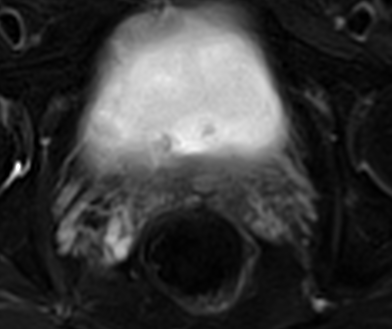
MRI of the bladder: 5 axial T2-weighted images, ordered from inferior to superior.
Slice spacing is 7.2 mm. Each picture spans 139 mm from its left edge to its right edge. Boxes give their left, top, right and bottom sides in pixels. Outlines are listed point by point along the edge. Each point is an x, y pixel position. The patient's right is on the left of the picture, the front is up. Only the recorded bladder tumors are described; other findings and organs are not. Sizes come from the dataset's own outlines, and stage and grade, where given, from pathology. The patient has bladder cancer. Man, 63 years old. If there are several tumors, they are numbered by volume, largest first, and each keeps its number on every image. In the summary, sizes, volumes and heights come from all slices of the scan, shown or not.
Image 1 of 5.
This image lies below the recorded tumors.
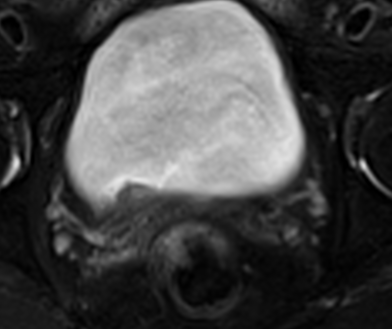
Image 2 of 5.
Tumor 1 at box left=111, top=178, right=153, bottom=200: 16 x 8 mm on the patient's right, larger on other slices.
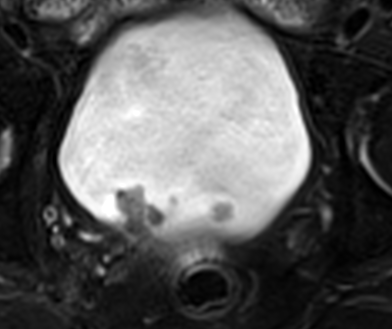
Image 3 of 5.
Two tumor areas are recorded; sizes are in this plane. Tumor 1 at box left=114, top=185, right=163, bottom=234: 20 x 18 mm on the patient's right. Tumor 2 at box left=208, top=198, right=234, bottom=224: 11 x 10 mm.
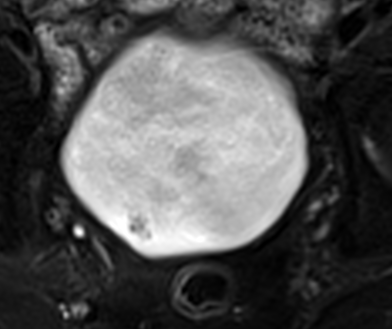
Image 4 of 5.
Tumor 1 at box left=124, top=211, right=150, bottom=241: 12 x 7 mm on the patient's right, largest section on another slice.
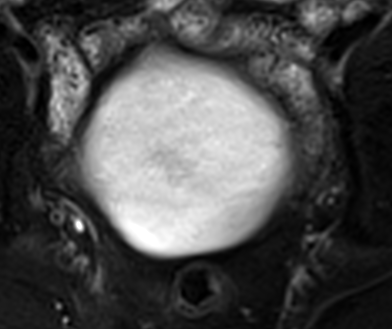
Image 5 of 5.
The slice passes just above the recorded tumors.
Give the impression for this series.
- There are two recorded bladder tumors.
- Tumor 1: 20 x 18 x 22 mm on the patient's right, about 2 mL; largest cross-section at or near image 3.
- Tumor 2: 11 x 10 mm; largest cross-section at or near image 3.
- Each is recorded as non-muscle-invasive (pT1), high grade.